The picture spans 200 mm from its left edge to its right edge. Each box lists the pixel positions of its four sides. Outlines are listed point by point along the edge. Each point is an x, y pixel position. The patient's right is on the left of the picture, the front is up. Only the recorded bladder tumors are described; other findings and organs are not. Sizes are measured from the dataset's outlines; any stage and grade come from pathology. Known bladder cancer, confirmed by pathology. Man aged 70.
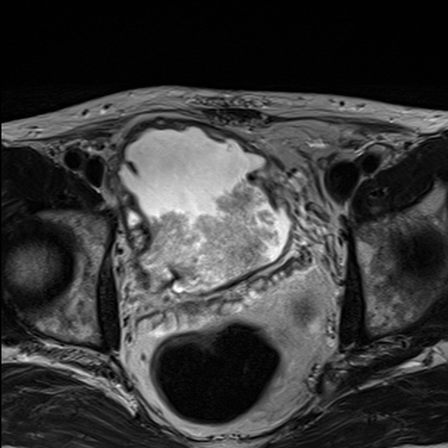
Pelvic MRI, axial T2 slice.
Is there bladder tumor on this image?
There is a bladder mass, 67 x 51 mm on this image.
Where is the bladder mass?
Outline (241, 178) (261, 189) (275, 219) (279, 244) (268, 248) (269, 261) (198, 291) (175, 290) (182, 277) (168, 261) (170, 275) (151, 290) (140, 259) (150, 247) (150, 217) (160, 212) (186, 212) (191, 226) (200, 213) (214, 214) (213, 199).
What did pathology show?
Recorded pathology: non-muscle-invasive, Ta.